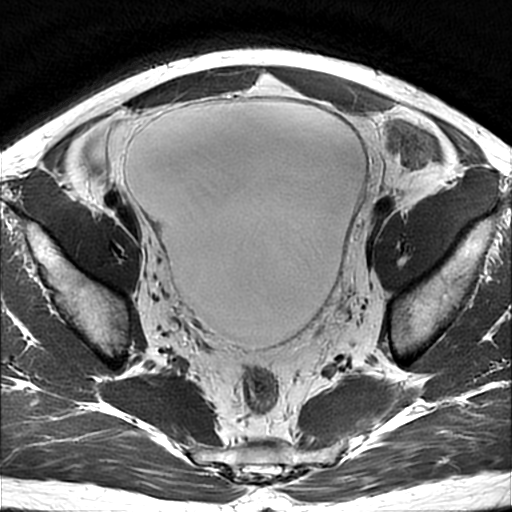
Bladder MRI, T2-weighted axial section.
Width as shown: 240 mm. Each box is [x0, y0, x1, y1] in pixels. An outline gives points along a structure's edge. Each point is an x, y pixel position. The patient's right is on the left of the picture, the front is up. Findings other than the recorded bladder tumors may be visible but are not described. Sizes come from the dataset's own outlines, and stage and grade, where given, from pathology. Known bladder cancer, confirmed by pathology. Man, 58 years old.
A mass on the patient's right measures 10 x 4 mm in this plane. This slice lies above its largest section.
[{"name": "mass", "at": "outline 149,218 151,218 159,223 162,231 162,234 160,236 158,235 152,223 149,220"}]